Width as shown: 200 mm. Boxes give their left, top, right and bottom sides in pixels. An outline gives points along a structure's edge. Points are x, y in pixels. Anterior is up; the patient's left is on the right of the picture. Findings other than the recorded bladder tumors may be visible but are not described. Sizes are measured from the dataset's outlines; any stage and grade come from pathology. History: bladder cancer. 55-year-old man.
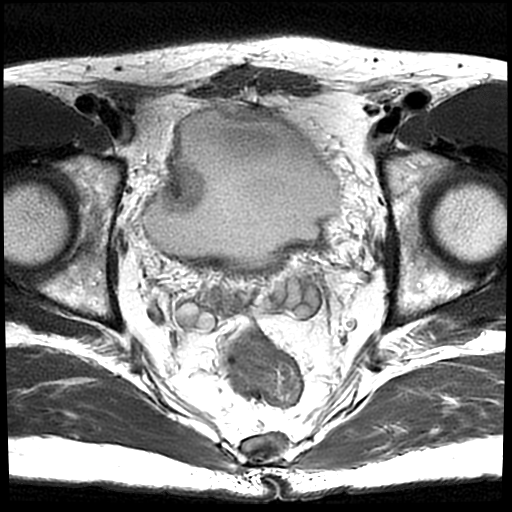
MRI of the pelvis, axial T2-weighted image, full field of view.
Findings: A bladder tumor is seen to the patient's right of the midline; it measures 23 x 19 mm on this slice.
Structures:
- Bladder tumor: outline (170, 154) (193, 163) (203, 178) (200, 202) (190, 209) (170, 211) (162, 204) (164, 192) (161, 188) (169, 177) (166, 159)
Pathology result: pTa, non-invasive papillary carcinoma; high grade.